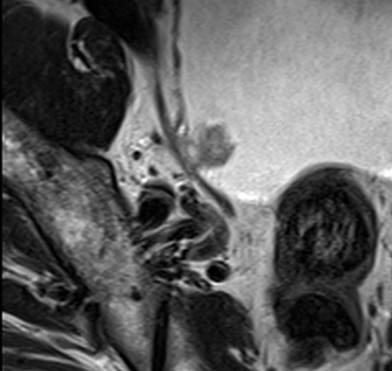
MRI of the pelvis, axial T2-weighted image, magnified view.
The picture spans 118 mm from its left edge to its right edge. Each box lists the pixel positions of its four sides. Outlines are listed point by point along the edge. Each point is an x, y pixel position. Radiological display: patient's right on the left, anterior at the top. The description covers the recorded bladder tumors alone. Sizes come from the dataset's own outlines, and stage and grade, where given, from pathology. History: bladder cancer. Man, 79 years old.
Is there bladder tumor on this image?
A bladder mass on the patient's right measures 17 x 14 mm in this plane.
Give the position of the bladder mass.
Box left=189, top=123, right=236, bottom=167.
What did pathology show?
Pathology: non-muscle-invasive bladder cancer, pTa, low grade.